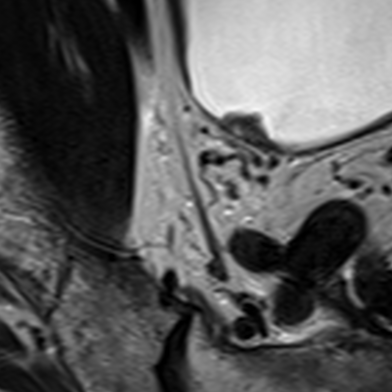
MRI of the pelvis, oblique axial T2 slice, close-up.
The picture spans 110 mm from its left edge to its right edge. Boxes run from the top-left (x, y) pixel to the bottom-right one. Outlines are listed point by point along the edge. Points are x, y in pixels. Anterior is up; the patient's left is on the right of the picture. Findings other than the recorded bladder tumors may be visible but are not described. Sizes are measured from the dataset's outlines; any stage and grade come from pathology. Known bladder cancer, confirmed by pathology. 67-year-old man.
A bladder tumor is seen to the patient's right of the midline; it measures 21 x 10 mm on this slice.
The bladder tumor lies at outline 226,112 263,112 265,135 282,148 274,148 232,132 218,121.
On pathology this was non-muscle-invasive (Ta, non-invasive papillary carcinoma) and low grade.